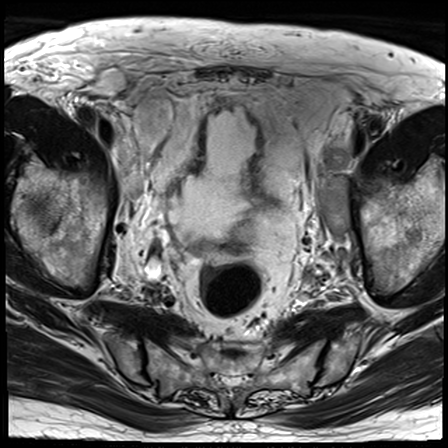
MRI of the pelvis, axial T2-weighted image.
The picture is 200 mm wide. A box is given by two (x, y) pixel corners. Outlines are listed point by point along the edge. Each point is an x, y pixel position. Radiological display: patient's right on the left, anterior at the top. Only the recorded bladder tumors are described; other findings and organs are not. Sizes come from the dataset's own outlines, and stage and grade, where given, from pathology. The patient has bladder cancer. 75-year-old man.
A mass is seen; it measures 14 x 9 mm on this slice. This slice lies above its largest section.
Mass: box (188, 238)-(217, 257).